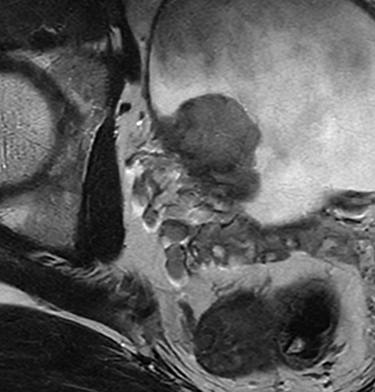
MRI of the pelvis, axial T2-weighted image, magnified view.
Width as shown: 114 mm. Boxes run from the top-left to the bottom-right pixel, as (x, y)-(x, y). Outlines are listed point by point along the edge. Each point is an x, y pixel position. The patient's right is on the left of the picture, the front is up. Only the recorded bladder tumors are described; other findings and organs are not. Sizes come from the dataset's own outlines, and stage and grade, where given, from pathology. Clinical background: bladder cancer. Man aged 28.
A mass on the patient's right measures 38 x 26 mm in this plane.
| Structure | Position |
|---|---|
| mass | box (159, 91)-(262, 200) |
Recorded pathology: muscle-invasive, T2.